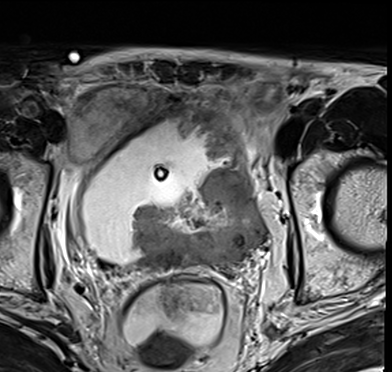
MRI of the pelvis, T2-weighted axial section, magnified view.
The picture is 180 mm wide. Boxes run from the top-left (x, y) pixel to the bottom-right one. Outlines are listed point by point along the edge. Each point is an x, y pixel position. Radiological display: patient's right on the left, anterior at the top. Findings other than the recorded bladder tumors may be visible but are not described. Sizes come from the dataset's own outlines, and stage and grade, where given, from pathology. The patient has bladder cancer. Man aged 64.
Findings: A tumor is seen; it measures 90 x 69 mm on this slice.
Positions:
- Tumor: box (129, 94) to (270, 280)
Recorded pathology: muscle-invasive, T4.